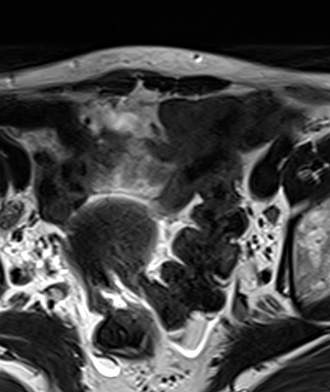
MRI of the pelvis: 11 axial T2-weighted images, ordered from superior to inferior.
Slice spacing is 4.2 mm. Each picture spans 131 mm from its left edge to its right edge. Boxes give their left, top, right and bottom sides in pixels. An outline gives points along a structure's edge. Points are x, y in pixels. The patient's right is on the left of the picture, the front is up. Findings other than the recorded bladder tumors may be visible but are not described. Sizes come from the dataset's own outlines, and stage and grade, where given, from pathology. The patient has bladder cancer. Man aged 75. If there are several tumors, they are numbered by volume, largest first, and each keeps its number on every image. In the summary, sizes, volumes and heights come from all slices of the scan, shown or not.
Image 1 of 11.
This image lies above the recorded tumor.
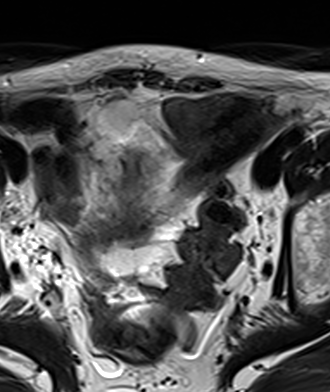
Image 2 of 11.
A tumor measures 45 x 30 mm in this plane. Position: tumor box left=85, top=142, right=163, bottom=244.
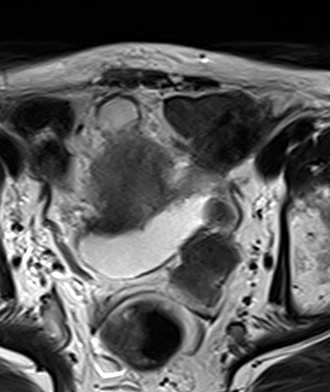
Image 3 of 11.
A tumor measures 48 x 34 mm in this plane. Position: tumor box left=85, top=133, right=180, bottom=239.
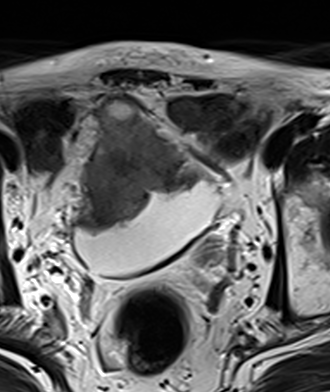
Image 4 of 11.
A tumor is seen; it measures 52 x 47 mm on this slice. Position: tumor box left=74, top=104, right=192, bottom=232.
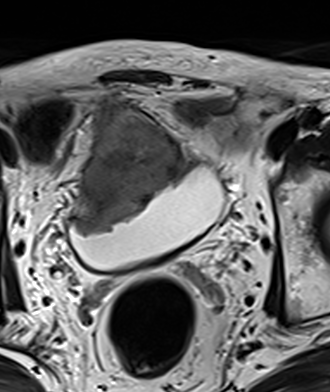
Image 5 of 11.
A tumor is seen; it measures 57 x 44 mm on this slice. Position: tumor box left=69, top=98, right=192, bottom=236.
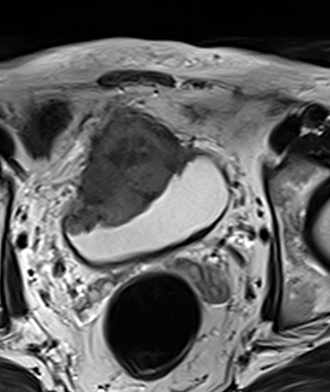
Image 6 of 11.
There is a tumor, 61 x 41 mm on this image. Position: tumor box left=66, top=110, right=194, bottom=234.
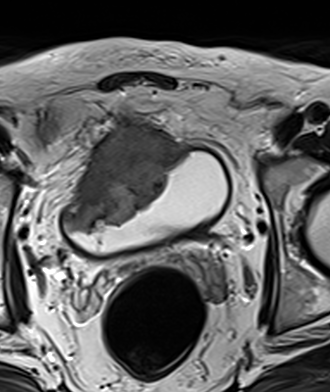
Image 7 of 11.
A tumor is seen; it measures 60 x 36 mm on this slice. Position: tumor box left=62, top=117, right=191, bottom=232.
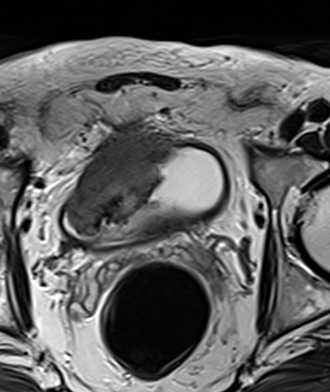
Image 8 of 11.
A tumor measures 59 x 32 mm in this plane. Position: tumor box left=64, top=126, right=179, bottom=236.
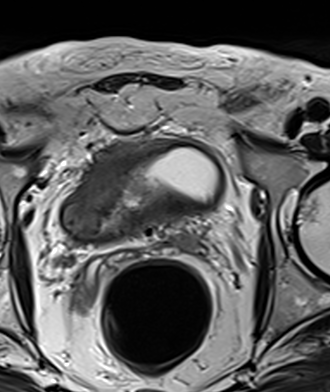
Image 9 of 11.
There is a tumor mainly to the patient's right of the midline, 52 x 26 mm on this image. This slice lies below its largest section. Position: tumor outline (140, 140) (166, 145) (152, 152) (133, 175) (123, 199) (95, 237) (75, 235) (64, 225) (64, 213) (71, 195) (83, 182) (90, 161) (116, 144).
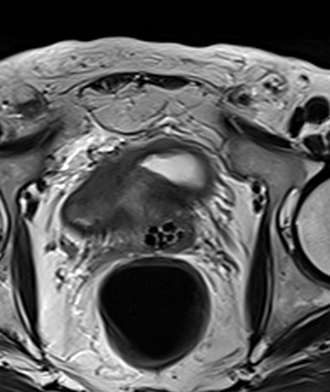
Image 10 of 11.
There is a tumor on the patient's right, 41 x 19 mm on this image. It is larger on other slices. Position: tumor outline (130, 149) (144, 149) (144, 152) (118, 183) (101, 221) (69, 216) (66, 213) (68, 201) (92, 170) (107, 157).
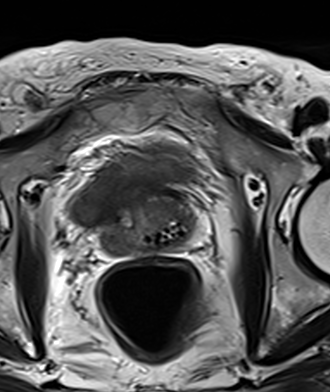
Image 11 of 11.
The slice passes just below the recorded tumor.
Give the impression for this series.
- There is one recorded bladder tumor.
- The tumor: 57 x 44 x 38 mm, about 44 mL; largest cross-section at or near image 5.
- Pathology result: pT3, invading perivesical tissue; high grade.